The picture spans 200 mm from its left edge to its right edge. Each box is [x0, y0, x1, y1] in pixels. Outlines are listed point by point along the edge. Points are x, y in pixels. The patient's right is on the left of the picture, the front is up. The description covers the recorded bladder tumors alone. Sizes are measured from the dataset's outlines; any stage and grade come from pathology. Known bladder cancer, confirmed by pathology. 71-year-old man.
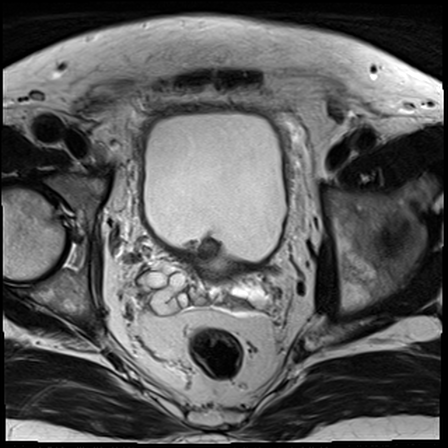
Bladder MRI, axial T2-weighted image, whole slice.
A bladder mass is seen; it measures 20 x 12 mm on this slice.
The bladder mass lies at box [183, 237, 227, 261].
Pathology: non-muscle-invasive bladder cancer, pTa, low grade.